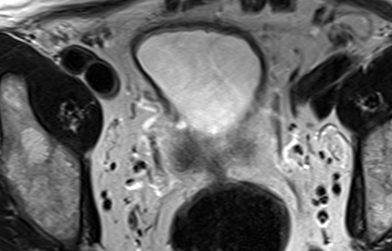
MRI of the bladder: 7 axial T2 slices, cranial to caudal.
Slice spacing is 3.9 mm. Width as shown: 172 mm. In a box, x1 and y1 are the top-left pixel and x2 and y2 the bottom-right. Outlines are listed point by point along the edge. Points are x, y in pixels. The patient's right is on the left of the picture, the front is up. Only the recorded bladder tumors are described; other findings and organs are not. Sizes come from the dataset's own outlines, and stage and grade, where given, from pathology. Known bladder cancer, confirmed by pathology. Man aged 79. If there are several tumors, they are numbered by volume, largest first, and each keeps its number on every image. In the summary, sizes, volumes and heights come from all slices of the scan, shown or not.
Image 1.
This image lies above the recorded tumors.
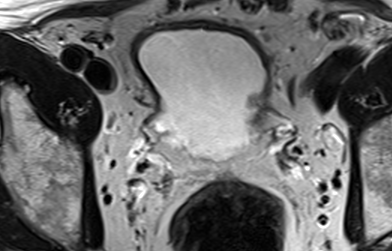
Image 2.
Tumor 1 at box x1=246 y1=91 x2=264 y2=126: 17 x 9 mm, largest section on another slice.
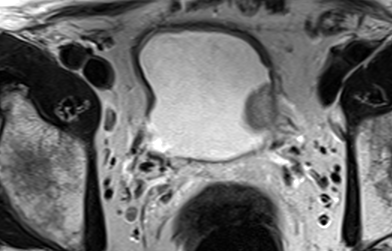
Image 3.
Tumor 1 at box x1=241 y1=81 x2=275 y2=134: 24 x 16 mm to the patient's left of the midline.
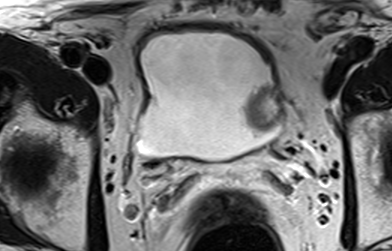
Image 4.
There are two recorded tumor areas on this image, sized in this plane. Tumor 1 at box x1=238 y1=81 x2=285 y2=131: 23 x 21 mm to the patient's left of the midline. Tumor 2 at box x1=151 y1=94 x2=159 y2=104: 5 x 3 mm to the patient's right of the midline.
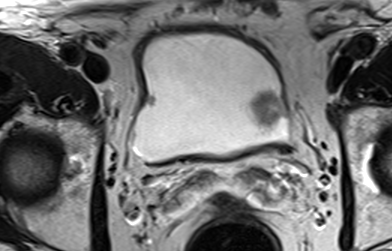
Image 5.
There are two recorded tumor areas on this image, sized in this plane. Tumor 1 at box x1=246 y1=90 x2=288 y2=129: 20 x 18 mm to the patient's left of the midline. Tumor 2 at box x1=147 y1=94 x2=156 y2=104: 5 x 4 mm on the patient's right.
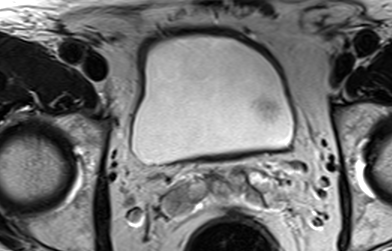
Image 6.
Tumor 1 at box x1=250 y1=94 x2=284 y2=125: 16 x 13 mm on the patient's left, larger on other slices.
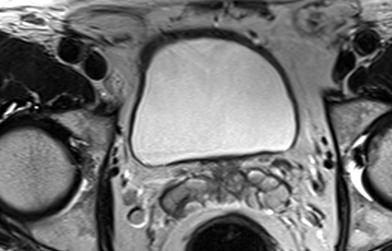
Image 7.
This image lies below the recorded tumors.
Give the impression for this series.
Two bladder tumors are recorded. Tumor 1: 23 x 21 x 20 mm on the patient's left, about 4 mL; largest cross-section at or near image 4. Tumor 2: 5 x 4 mm on the patient's right; largest cross-section at or near image 5. Each is recorded as non-muscle-invasive (pTa), low grade.